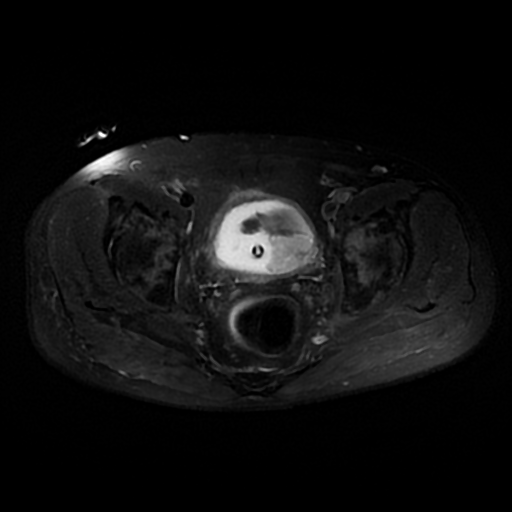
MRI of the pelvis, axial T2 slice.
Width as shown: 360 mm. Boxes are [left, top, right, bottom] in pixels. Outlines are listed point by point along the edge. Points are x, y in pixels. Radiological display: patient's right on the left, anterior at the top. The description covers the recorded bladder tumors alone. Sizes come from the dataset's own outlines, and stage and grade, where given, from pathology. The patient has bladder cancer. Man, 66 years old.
There is a bladder mass on the patient's left, 4.0 x 3.1 cm on this image.
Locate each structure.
Bladder mass: outline 280,233 310,236 311,245 316,247 314,258 302,267 291,271 267,271 266,262 270,241 274,235.
Pathology result: pT1, invading subepithelial connective tissue; low grade.